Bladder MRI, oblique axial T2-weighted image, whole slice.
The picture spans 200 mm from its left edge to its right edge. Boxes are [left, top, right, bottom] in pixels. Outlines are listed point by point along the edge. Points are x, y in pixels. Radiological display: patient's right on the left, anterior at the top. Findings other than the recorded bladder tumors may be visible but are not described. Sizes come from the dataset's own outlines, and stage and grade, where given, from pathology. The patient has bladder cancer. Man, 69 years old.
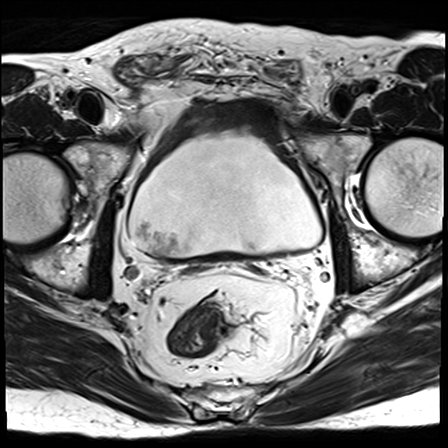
A tumor is seen to the patient's right of the midline; it measures 23 x 15 mm on this slice.
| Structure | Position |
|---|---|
| tumor | outline 143,220 151,223 146,230 150,233 147,238 150,245 156,244 153,237 156,231 165,234 165,245 172,231 179,252 172,249 168,255 150,255 149,251 153,248 146,244 142,234 136,235 136,228 |
Pathology result: pTa, non-invasive papillary carcinoma; low grade.